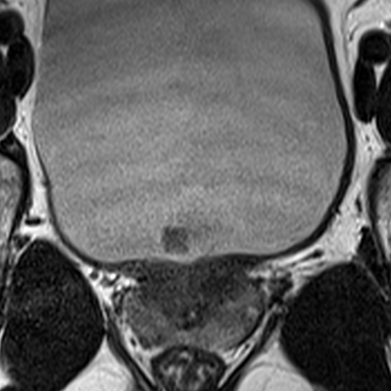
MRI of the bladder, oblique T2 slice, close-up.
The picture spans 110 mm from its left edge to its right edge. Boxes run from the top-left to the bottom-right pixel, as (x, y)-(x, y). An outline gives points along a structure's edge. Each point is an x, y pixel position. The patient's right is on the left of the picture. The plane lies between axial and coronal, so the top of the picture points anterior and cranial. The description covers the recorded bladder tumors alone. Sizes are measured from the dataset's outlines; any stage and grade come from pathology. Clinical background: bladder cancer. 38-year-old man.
Findings: A bladder tumor is seen; it measures 10 x 9 mm on this slice.
On this image:
- Bladder tumor: box (158, 225)-(188, 255)
Pathology result: pTa, non-invasive papillary carcinoma; low grade.